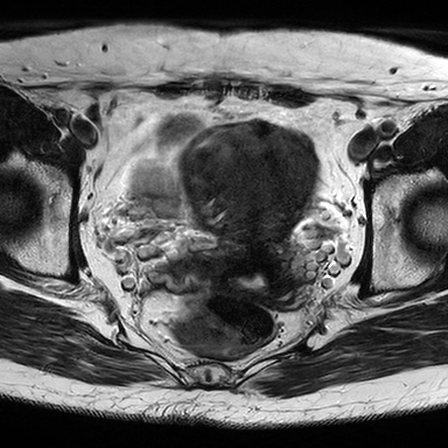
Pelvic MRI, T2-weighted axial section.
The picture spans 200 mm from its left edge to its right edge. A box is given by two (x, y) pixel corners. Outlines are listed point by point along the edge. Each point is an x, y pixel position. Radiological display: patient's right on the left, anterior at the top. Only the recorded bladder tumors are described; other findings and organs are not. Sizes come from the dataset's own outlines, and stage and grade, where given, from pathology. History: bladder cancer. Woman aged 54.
The bladder tumor lies at box (126, 158)-(180, 217).
A bladder tumor on the patient's right measures 30 x 22 mm in this plane.
Recorded pathology: muscle-invasive, T2.